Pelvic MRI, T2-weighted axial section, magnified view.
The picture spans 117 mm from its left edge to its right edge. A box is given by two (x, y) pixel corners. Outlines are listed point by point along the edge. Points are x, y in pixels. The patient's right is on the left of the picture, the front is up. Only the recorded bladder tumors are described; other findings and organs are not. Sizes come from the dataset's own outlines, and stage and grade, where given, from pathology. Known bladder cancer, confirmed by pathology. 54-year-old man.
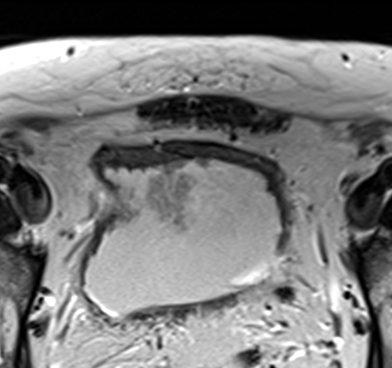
Findings: There is a tumor, 2.4 x 1.9 cm on this image.
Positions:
- Tumor: box (142, 159)-(208, 234)
Recorded pathology: non-muscle-invasive, Ta.